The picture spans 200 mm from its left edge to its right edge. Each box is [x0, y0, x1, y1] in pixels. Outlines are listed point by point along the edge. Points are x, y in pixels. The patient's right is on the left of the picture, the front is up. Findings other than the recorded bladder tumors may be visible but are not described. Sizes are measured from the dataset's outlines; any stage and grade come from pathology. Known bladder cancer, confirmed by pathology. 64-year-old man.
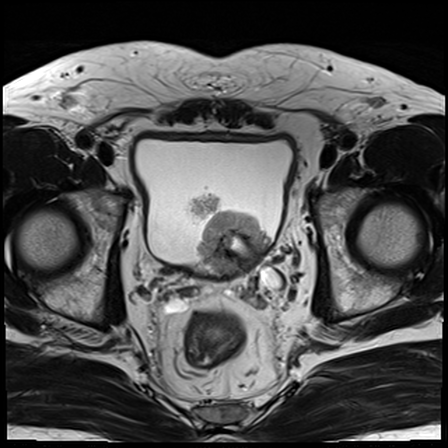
Bladder MRI, axial T2 slice, whole slice.
Findings: There are two recorded tumor areas on this image, sized in this plane. Area 1: 4.3 x 3.6 cm. Area 2: 3 x 2 mm.
On this image:
- Tumor area 1: box [182, 192, 271, 276]
- Tumor area 2: box [203, 185, 208, 189]
Recorded pathology: non-muscle-invasive, Ta.